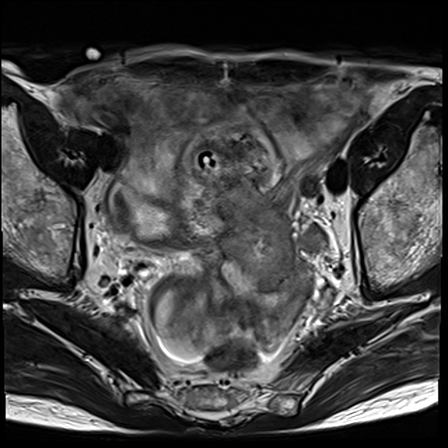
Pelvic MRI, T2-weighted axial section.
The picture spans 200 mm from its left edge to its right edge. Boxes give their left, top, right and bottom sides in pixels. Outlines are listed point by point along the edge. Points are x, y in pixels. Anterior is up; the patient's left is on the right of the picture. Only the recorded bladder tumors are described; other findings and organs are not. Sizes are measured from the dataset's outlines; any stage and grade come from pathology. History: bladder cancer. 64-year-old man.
Findings: There is a bladder mass, 75 x 58 mm on this image.
Structures:
- Bladder mass: outline (224, 133) (244, 133) (268, 153) (272, 174) (262, 188) (291, 217) (294, 238) (310, 221) (322, 224) (331, 237) (314, 254) (303, 249) (284, 287) (270, 294) (258, 291) (221, 261) (214, 231) (193, 217) (196, 196) (205, 186) (191, 171) (220, 168) (219, 143)
Pathology: muscle-invasive bladder cancer, pT4, high grade.